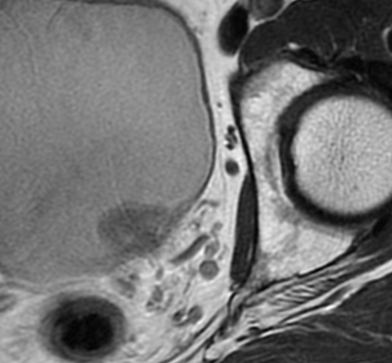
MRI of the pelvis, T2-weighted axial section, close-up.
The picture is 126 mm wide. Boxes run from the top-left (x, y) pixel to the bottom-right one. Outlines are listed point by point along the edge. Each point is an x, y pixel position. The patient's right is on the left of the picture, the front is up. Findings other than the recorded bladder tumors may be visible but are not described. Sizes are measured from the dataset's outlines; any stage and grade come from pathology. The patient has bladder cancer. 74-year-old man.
There is a tumor on the patient's left, 34 x 17 mm on this image.
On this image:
- Tumor: outline 188,196 195,200 186,207 176,224 158,243 128,252 127,256 112,254 104,248 99,228 102,216 107,210 124,203 176,204
Pathology result: pT2, invading muscle; high grade.